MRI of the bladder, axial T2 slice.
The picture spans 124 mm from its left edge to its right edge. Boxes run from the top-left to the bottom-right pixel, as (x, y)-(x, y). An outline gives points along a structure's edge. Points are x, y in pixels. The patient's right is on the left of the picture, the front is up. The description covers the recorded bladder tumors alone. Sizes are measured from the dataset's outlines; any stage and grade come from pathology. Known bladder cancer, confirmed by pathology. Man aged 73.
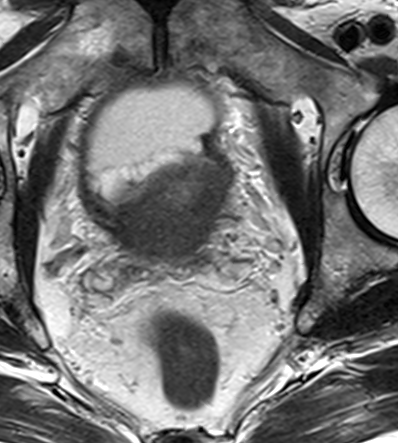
There is a bladder tumor, 42 x 29 mm on this image.
[{"name": "bladder tumor", "at": "outline (200, 152) (217, 153) (231, 172) (212, 231) (193, 255) (144, 258) (112, 229) (107, 207) (136, 181)"}]
Pathology: muscle-invasive bladder cancer, pT3, high grade.